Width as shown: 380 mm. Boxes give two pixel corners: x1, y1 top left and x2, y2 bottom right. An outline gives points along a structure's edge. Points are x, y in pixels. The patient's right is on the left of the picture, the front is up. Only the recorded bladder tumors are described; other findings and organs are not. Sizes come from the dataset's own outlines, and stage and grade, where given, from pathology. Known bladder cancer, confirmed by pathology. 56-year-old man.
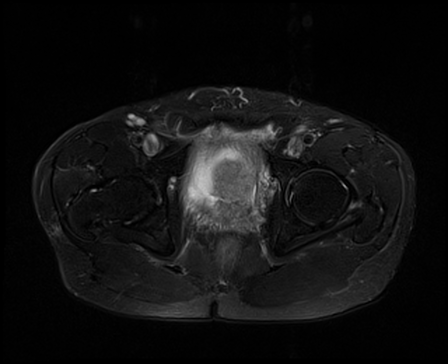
MRI of the bladder, axial T2-weighted image, full field of view.
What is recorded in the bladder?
A mass is seen; it measures 62 x 47 mm on this slice.
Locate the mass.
Box x1=209 y1=157 x2=258 y2=223.
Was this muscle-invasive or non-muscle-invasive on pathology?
Pathology: muscle-invasive bladder cancer, pT2, high grade.